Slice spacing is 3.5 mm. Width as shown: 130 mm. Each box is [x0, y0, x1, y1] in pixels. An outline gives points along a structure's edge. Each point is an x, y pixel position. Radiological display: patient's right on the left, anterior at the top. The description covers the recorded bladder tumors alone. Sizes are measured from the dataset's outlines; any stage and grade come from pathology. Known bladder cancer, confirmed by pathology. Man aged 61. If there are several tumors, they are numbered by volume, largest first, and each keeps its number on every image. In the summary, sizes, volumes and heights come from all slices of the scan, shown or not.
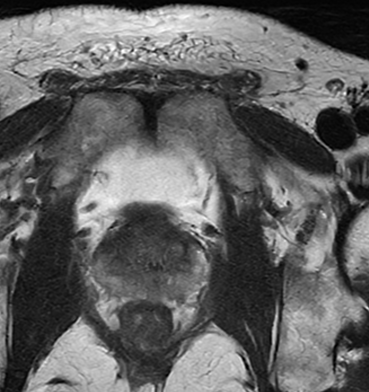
Bladder MRI: 10 axial T2 slices, caudal to cranial.
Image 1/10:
This image lies below the recorded tumor.
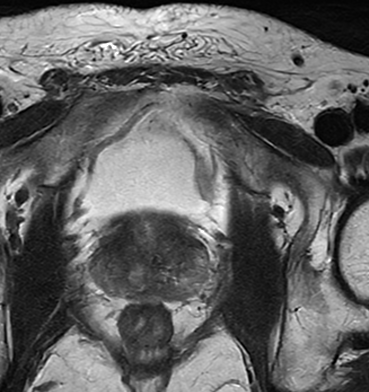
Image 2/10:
A mass is seen on the patient's left; it measures 17 x 6 mm on this slice. Its largest section is on another slice. Position: mass box [194, 157, 211, 202].
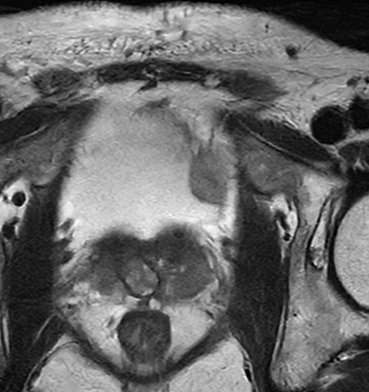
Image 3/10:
A mass is seen to the patient's left of the midline; it measures 22 x 15 mm on this slice. This slice lies below its largest section. Position: mass box [188, 147, 226, 205].
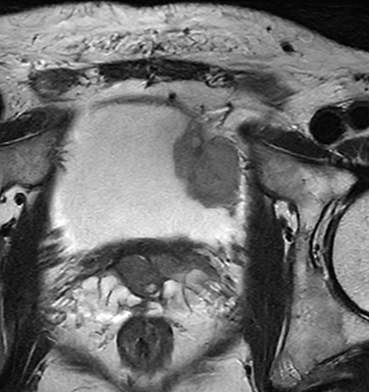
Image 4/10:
A mass on the patient's left measures 33 x 24 mm in this plane. Position: mass box [171, 121, 239, 209].
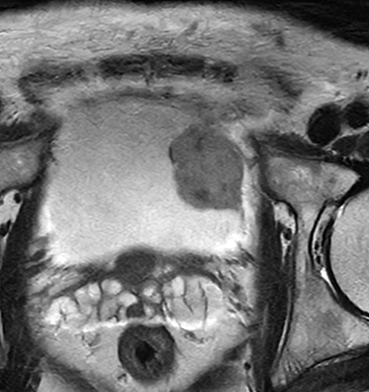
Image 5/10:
A mass to the patient's left of the midline measures 34 x 26 mm in this plane. Position: mass box [169, 123, 244, 211].
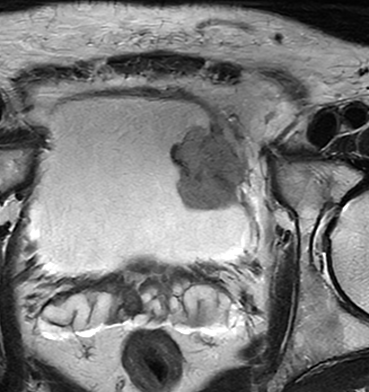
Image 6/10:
A mass is seen on the patient's left; it measures 32 x 28 mm on this slice. Position: mass box [170, 122, 245, 208].
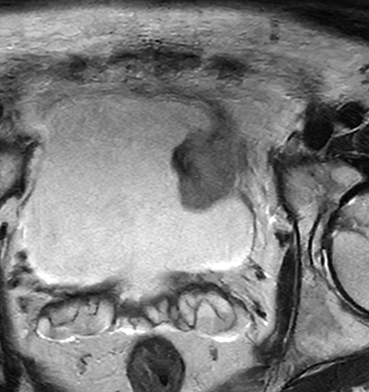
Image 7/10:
There is a mass on the patient's left, 36 x 26 mm on this image. Position: mass box [170, 111, 245, 208].
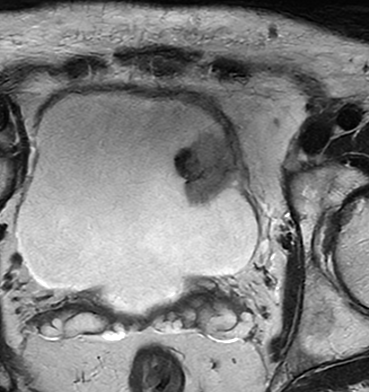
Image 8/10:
A mass is seen on the patient's left; it measures 27 x 22 mm on this slice. Position: mass box [175, 130, 236, 203].
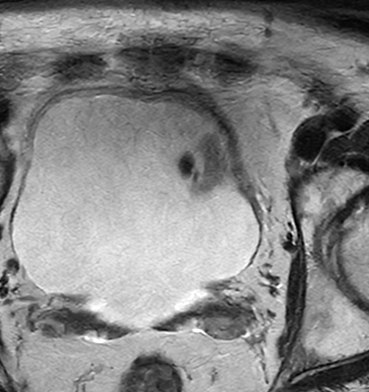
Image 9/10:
There are two recorded tumor areas on this image, sized in this plane. Tumor (larger area) at box [193, 133, 228, 193]: 22 x 13 mm on the patient's left, larger on other slices. Tumor (smaller area) at box [178, 151, 195, 179]: 10 x 6 mm.
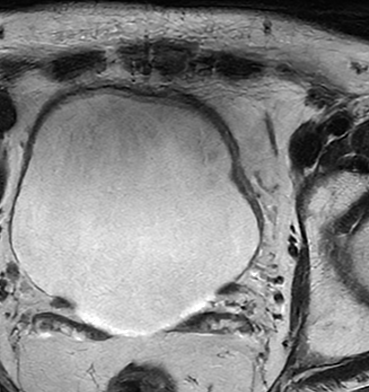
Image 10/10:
This image lies above the recorded tumor.
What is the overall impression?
- A single bladder tumor is recorded.
- The tumor: 34 x 26 x 28 mm on the patient's left, about 11 mL; largest cross-section at or near image 5.
- Pathology result: pT3, invading perivesical tissue; high grade.